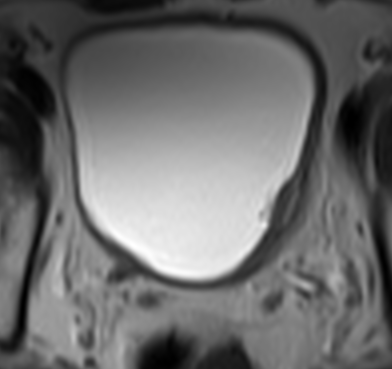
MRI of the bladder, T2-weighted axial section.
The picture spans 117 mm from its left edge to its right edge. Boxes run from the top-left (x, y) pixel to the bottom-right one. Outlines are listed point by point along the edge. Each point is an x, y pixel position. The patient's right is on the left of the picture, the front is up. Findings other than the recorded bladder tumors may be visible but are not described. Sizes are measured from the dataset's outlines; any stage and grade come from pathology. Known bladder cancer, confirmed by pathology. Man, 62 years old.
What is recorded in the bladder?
There is a bladder tumor on the patient's left, 21 x 7 mm on this image.
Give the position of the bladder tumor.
Outline 296,165 296,181 281,213 269,221 261,221 261,209 269,205.
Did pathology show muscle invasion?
On pathology this was non-muscle-invasive (T1, invading subepithelial connective tissue) and high grade.